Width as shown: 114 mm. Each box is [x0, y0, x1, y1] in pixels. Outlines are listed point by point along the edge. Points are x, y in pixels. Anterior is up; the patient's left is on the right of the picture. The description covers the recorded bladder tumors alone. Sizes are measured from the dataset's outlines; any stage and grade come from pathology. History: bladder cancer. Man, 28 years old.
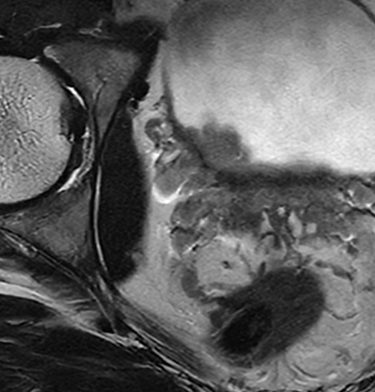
MRI of the pelvis, axial T2-weighted image, cropped.
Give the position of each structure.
The bladder tumor lies at box [188, 123, 253, 171].
There is a bladder tumor to the patient's right of the midline, 23 x 15 mm on this image. This slice lies below its largest section.